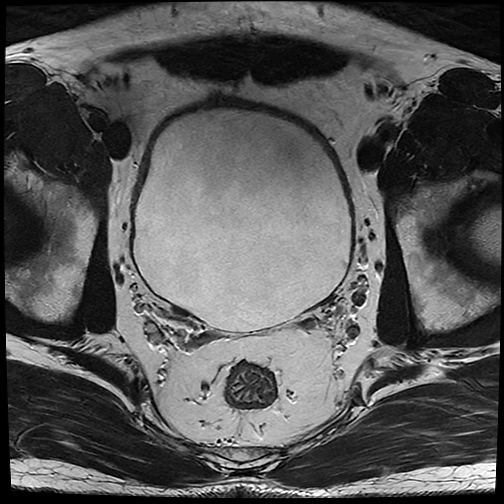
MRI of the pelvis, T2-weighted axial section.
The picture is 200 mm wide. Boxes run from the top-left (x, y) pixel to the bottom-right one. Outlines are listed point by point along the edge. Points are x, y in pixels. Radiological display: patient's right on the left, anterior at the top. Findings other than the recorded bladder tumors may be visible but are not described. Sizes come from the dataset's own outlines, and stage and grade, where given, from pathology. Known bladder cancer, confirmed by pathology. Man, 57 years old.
A tumor is seen on the patient's left; it measures 4 x 2 mm on this slice. It is larger on other slices.
Tumor: box (341, 260) to (346, 268).